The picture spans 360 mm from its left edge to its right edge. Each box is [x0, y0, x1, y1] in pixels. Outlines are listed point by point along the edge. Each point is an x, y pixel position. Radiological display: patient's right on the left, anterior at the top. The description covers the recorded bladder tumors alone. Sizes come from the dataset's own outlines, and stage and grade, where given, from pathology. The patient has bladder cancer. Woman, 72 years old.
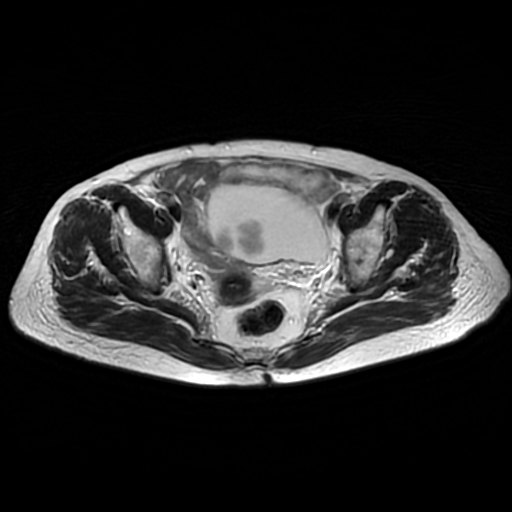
MRI of the pelvis, T2-weighted axial section, full field of view.
There are two recorded tumor areas on this image, sized in this plane. Area 1: 2.6 x 2.2 cm, above its largest section. Area 2: 2.0 x 1.5 cm on the patient's right.
[{"name": "tumor area 1", "at": "box [237, 218, 264, 253]"}, {"name": "tumor area 2", "at": "box [215, 226, 233, 251]"}]